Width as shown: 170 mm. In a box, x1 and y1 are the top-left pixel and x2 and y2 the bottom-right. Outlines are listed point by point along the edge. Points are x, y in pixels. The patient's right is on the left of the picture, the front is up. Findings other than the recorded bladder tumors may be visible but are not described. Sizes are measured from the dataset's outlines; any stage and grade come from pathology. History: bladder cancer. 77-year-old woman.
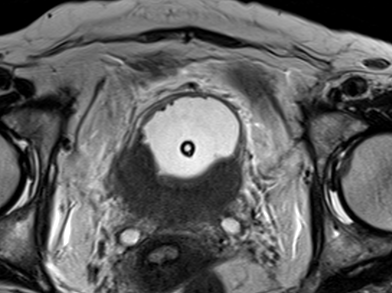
Pelvic MRI, axial T2 slice, close-up.
A bladder tumor is seen; it measures 6.3 x 5.1 cm on this slice.
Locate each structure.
The bladder tumor is seen at outline 136,128 146,134 159,157 160,174 197,176 216,154 242,160 241,195 213,228 189,232 137,225 102,190 111,156 131,140.
Recorded pathology: muscle-invasive, T4.